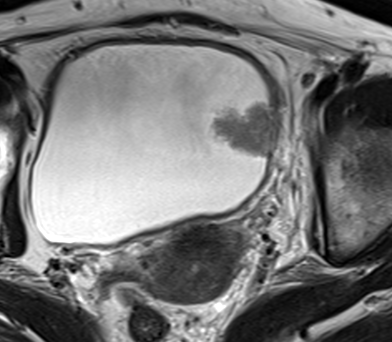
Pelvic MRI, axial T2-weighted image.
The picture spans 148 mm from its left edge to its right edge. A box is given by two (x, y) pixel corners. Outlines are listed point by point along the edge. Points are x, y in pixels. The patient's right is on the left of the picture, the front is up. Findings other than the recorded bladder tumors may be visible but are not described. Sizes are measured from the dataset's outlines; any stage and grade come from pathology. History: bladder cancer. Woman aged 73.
Findings: A tumor on the patient's left measures 28 x 26 mm in this plane.
Structures:
- Tumor: outline (256, 98) (268, 98) (266, 105) (271, 117) (268, 156) (246, 156) (233, 151) (229, 143) (218, 145) (206, 130) (210, 118) (220, 115) (213, 110) (218, 105) (226, 105) (236, 108) (236, 115) (243, 117) (244, 107)
Pathology result: pTa, non-invasive papillary carcinoma; high grade.